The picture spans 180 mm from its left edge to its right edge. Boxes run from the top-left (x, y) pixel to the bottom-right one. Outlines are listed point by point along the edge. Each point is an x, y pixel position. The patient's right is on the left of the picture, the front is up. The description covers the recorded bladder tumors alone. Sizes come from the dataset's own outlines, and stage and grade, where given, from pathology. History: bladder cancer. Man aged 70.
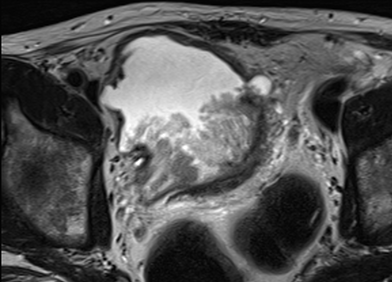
Bladder MRI, axial T2-weighted image, magnified view.
A bladder tumor is seen; it measures 74 x 48 mm on this slice.
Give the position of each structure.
Bladder tumor: outline 239,83 262,90 243,98 260,110 260,122 241,163 227,159 226,170 201,185 175,184 152,198 143,196 151,148 137,141 121,150 122,132 143,114 177,110 193,124 198,101.
Pathology recorded a high-grade, non-muscle-invasive tumor (pTa).